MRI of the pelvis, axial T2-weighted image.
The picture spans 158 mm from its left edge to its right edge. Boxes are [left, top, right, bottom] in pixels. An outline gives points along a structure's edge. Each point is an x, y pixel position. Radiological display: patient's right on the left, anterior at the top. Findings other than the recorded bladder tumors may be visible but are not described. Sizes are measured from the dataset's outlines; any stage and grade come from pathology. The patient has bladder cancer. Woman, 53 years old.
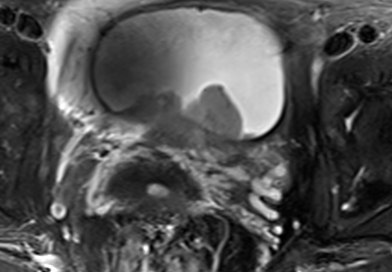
A bladder tumor is seen; it measures 4.7 x 2.9 cm on this slice.
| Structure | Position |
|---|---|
| bladder tumor | box [126, 84, 239, 148] |
Pathology result: pT2, invading muscle; high grade.